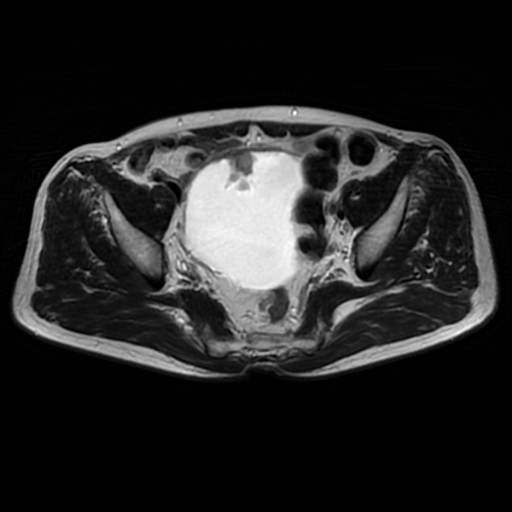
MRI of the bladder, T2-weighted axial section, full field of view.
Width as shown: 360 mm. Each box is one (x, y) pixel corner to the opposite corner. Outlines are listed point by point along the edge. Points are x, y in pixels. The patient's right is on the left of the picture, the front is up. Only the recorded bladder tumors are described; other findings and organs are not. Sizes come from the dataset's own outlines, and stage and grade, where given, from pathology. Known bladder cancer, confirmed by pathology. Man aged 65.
There are three recorded tumor areas on this image, sized in this plane. Area 1: 1.9 x 1.6 cm, largest section on another slice. Area 2: 1.4 x 0.6 cm on the patient's right. Area 3: 9 x 8 mm.
Tumor area 1 is seen at box (230, 151) to (256, 173).
Tumor area 2 lies at outline 233,173 238,173 236,180 231,180 229,185 227,187 225,187 226,181.
Tumor area 3 occupies box (238, 179) to (250, 189).